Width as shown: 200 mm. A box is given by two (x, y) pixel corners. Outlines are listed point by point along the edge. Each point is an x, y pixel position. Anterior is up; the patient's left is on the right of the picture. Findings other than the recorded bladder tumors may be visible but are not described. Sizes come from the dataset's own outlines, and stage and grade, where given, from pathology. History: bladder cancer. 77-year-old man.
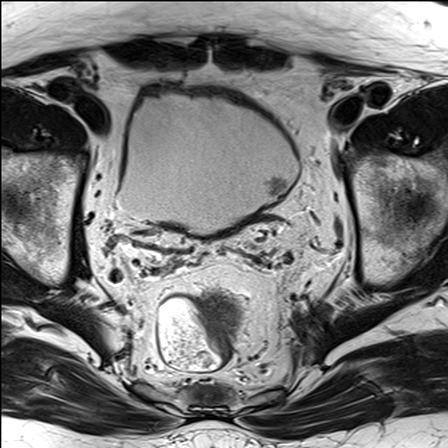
Pelvic MRI, axial T2-weighted image, full field of view.
Findings: A bladder tumor is seen to the patient's left of the midline; it measures 12 x 11 mm on this slice.
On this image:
- Bladder tumor: box (263, 174)-(290, 196)
Pathology result: pTa, non-invasive papillary carcinoma; low grade.